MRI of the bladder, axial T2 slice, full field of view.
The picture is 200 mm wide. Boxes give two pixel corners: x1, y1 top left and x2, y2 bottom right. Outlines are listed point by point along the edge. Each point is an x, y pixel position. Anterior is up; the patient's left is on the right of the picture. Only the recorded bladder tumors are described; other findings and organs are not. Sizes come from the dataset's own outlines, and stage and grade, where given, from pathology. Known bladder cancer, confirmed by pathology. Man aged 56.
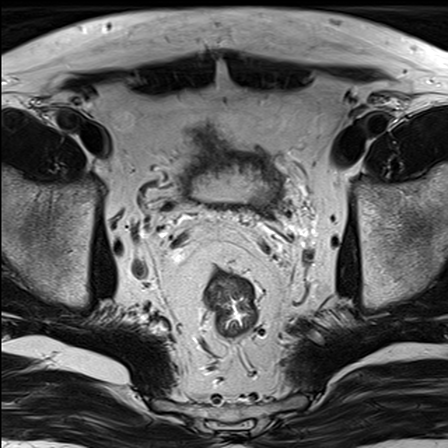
There is a bladder mass, 14 x 11 mm on this image.
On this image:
- Bladder mass: box x1=244 y1=185 x2=273 y2=208
Pathology result: pTa, non-invasive papillary carcinoma; low grade.